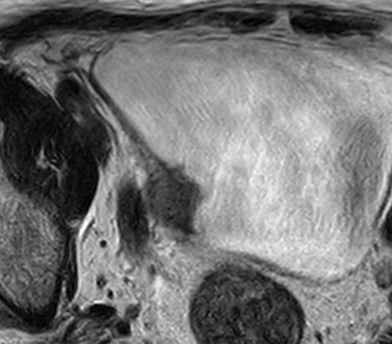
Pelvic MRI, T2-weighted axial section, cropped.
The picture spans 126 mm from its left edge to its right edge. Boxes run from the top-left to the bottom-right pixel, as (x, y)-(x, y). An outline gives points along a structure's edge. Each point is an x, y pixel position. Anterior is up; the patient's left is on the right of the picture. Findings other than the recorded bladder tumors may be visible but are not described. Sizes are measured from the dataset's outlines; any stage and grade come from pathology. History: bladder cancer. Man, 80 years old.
A bladder mass on the patient's right measures 30 x 18 mm in this plane.
Bladder mass: box (145, 156)-(204, 242).
Pathology recorded a high-grade, muscle-invasive tumor (pT3).